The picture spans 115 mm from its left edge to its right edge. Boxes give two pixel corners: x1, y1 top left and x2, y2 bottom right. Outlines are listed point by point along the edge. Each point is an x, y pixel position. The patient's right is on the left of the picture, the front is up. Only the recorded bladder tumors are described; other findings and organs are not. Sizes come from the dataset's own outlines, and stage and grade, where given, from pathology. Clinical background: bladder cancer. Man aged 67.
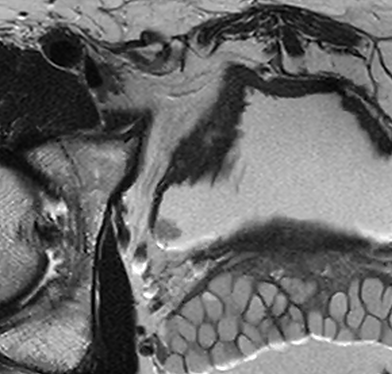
MRI of the bladder, T2-weighted axial section, magnified view.
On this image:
- Bladder mass: box x1=154 y1=218 x2=182 y2=241
There is a bladder mass to the patient's right of the midline, 9 x 8 mm on this image.
On pathology this was non-muscle-invasive (Ta, non-invasive papillary carcinoma) and low grade.